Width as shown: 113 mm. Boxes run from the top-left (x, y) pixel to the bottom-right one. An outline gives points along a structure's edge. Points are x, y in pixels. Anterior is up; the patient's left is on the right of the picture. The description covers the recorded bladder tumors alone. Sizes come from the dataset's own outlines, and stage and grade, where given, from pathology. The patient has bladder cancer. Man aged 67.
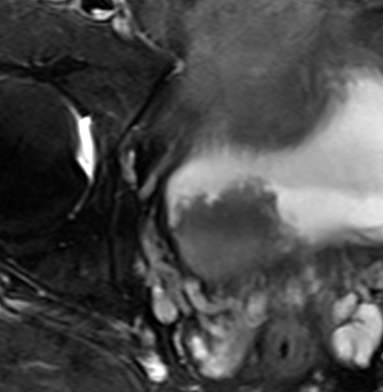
MRI of the pelvis, axial T2-weighted image, magnified view.
Findings: A tumor to the patient's right of the midline measures 4.1 x 3.5 cm in this plane.
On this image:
- Tumor: box (173, 178) to (306, 283)
Pathology recorded a low-grade, non-muscle-invasive tumor (pTa).